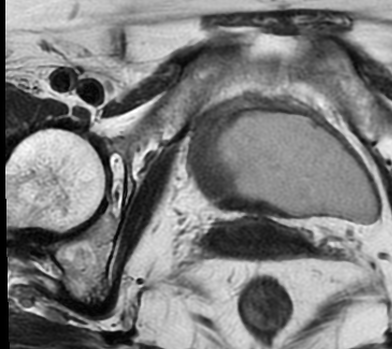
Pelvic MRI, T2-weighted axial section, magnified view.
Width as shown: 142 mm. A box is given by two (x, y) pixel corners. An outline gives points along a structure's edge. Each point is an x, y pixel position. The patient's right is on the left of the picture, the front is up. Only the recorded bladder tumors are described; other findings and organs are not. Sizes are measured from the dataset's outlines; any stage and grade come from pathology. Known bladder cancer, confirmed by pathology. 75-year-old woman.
There is a bladder mass on the patient's right, 36 x 20 mm on this image. This slice lies below its largest section.
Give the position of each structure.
The bladder mass lies at outline (215, 106) (238, 109) (238, 119) (218, 146) (218, 156) (226, 176) (238, 191) (234, 199) (228, 203) (212, 200) (199, 188) (192, 177) (194, 134) (207, 111).